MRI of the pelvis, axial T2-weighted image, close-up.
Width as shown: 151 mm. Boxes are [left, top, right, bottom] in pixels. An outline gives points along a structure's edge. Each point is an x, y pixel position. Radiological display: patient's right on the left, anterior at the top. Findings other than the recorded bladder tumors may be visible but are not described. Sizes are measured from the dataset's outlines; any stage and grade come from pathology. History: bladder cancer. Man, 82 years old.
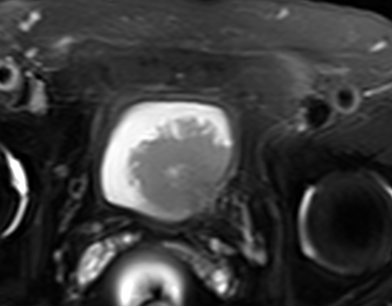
The mass lies at box [122, 116, 235, 218].
A mass measures 45 x 39 mm in this plane.
On pathology this was muscle-invasive (T2, invading muscle) and high grade.